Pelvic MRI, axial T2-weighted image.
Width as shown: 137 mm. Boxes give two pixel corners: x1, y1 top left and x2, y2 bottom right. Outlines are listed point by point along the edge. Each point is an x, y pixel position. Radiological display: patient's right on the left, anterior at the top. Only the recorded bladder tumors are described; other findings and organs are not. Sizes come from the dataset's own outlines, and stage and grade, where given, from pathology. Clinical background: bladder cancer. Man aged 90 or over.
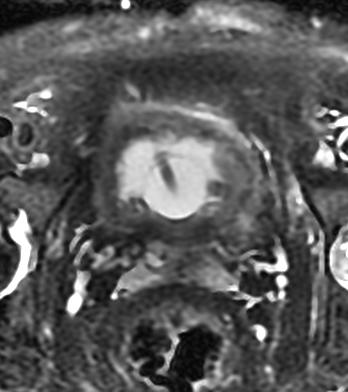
There is a mass on the patient's left, 35 x 25 mm on this image. Its largest section is on another slice.
The mass occupies outline 222,143 230,150 236,150 238,147 250,150 259,166 259,179 263,181 257,188 261,213 238,229 230,227 220,214 204,205 207,200 220,197 227,189 227,168 211,152 211,147.